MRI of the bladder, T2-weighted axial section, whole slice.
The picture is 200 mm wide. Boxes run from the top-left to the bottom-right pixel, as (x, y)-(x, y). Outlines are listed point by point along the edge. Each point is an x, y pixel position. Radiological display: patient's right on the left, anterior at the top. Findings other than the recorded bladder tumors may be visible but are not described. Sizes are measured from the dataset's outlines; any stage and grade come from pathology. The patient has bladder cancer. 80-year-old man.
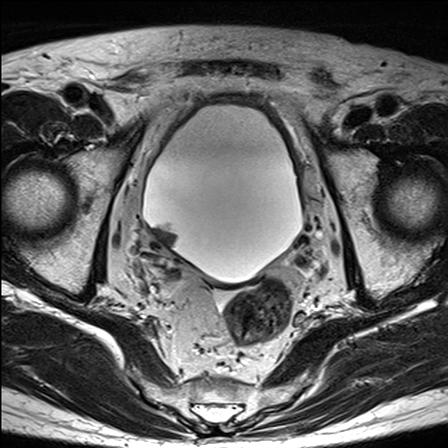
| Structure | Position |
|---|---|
| bladder mass | box (153, 223)-(177, 245) |
A bladder mass on the patient's right measures 13 x 8 mm in this plane.
Recorded pathology: muscle-invasive, T2.